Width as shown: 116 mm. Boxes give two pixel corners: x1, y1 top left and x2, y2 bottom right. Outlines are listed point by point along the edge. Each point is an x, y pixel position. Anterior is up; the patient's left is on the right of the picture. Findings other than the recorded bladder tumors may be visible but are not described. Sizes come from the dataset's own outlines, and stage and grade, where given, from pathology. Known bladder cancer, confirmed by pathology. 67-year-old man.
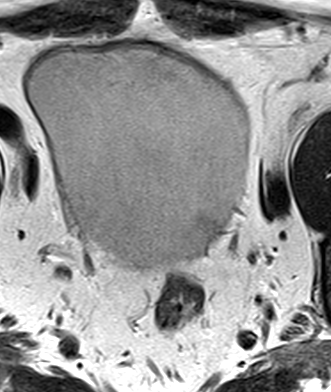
MRI of the pelvis, axial T2 slice.
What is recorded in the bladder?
A bladder mass is seen to the patient's left of the midline; it measures 1.1 x 0.7 cm on this slice. This slice lies above its largest section.
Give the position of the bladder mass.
Box x1=194 y1=212 x2=221 y2=234.